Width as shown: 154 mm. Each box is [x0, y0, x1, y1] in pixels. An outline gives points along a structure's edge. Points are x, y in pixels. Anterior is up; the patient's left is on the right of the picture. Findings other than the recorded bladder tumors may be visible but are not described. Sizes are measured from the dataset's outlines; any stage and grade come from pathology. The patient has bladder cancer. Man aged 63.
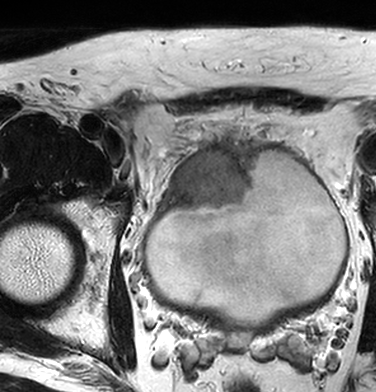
MRI of the bladder, axial T2-weighted image, magnified view.
A bladder mass measures 55 x 30 mm in this plane.
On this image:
- Bladder mass: outline 214,135 251,136 258,141 257,159 249,168 253,177 251,190 240,201 226,207 205,210 176,206 162,212 164,218 150,220 171,174 190,151 196,150 195,145
Pathology result: pT3, invading perivesical tissue; high grade.